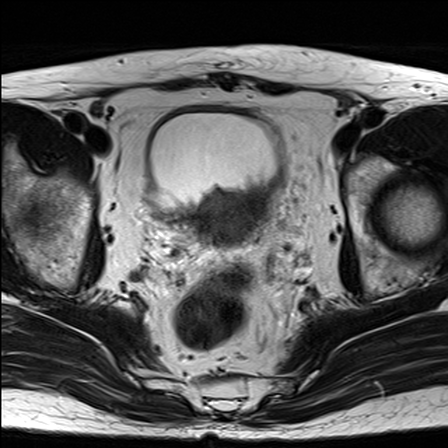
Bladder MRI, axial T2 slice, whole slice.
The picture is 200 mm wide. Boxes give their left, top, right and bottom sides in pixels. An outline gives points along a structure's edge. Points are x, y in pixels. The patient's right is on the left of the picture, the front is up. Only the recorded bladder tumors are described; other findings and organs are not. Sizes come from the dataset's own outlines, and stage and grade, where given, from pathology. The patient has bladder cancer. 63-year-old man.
A tumor is seen; it measures 67 x 34 mm on this slice.
[{"name": "tumor", "at": "outline (263, 165) (266, 179) (280, 165) (286, 181) (272, 193) (272, 219) (262, 241) (255, 244) (223, 249) (199, 245) (189, 230) (150, 217) (140, 202) (164, 188) (186, 205) (188, 195) (196, 200) (200, 191) (217, 182) (242, 186) (247, 174) (258, 182)"}]
Recorded pathology: muscle-invasive, T2.